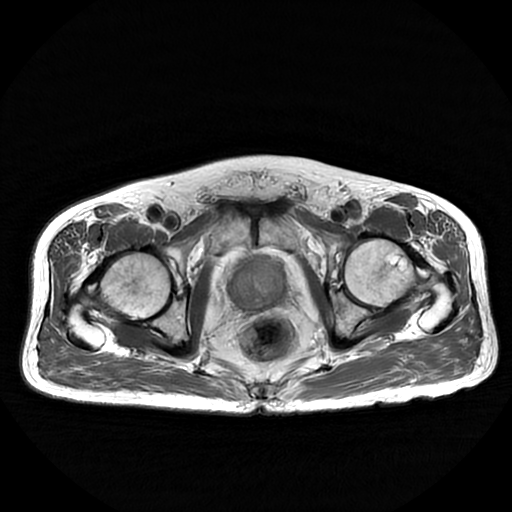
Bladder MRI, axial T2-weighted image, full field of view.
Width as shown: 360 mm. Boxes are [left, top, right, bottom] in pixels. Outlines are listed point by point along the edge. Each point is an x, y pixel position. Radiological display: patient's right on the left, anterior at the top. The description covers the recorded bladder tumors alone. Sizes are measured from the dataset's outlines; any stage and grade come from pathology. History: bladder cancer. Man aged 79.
[{"name": "tumor", "at": "box [256, 256, 288, 291]"}]
There is a tumor, 3.1 x 1.8 cm on this image.
Pathology: muscle-invasive bladder cancer, pT2, high grade.